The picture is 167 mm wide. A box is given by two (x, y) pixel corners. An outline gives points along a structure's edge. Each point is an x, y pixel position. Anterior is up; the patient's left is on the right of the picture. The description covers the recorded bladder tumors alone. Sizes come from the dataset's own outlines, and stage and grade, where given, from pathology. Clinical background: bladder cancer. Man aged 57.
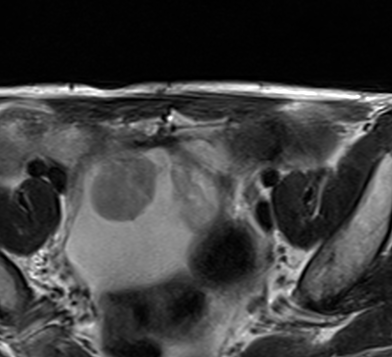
Bladder MRI, axial T2-weighted image.
Two tumor areas are recorded; sizes are in this plane. Area 1: 3.5 x 3.1 cm on the patient's right. Area 2: 4.1 x 2.3 cm, larger on other slices.
Tumor area 1 occupies box (92, 148)-(159, 221).
Tumor area 2 is seen at box (166, 148)-(219, 235).
Each is recorded as muscle-invasive (pT2), low grade.